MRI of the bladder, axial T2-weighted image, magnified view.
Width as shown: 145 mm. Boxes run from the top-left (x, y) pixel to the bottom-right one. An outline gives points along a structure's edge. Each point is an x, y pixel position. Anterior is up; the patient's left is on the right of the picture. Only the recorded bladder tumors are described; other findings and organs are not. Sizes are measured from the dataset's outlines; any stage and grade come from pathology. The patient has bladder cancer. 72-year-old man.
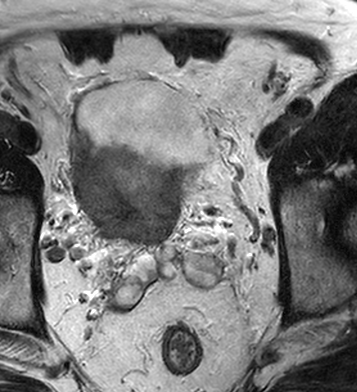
A bladder mass measures 5.8 x 5.0 cm in this plane.
The bladder mass occupies box (69, 126) to (201, 243).
Pathology: muscle-invasive bladder cancer, pT4, high grade.